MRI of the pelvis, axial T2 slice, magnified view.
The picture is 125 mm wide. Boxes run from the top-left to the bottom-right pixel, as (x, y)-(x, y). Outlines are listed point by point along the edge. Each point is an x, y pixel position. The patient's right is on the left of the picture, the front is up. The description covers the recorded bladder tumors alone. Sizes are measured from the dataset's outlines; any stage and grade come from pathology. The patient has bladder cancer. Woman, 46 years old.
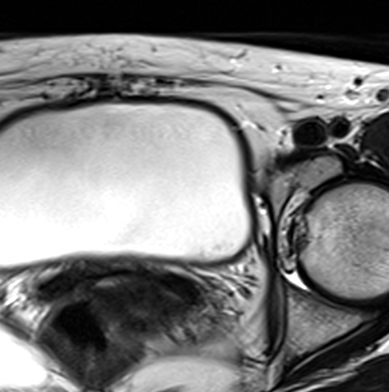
[{"name": "tumor area 1", "at": "box (192, 249)-(207, 257)"}, {"name": "tumor area 2", "at": "box (216, 241)-(230, 248)"}]
Two tumor areas are recorded; sizes are in this plane. Area 1: 5 x 4 mm to the patient's left of the midline, larger on other slices. Area 2: 5 x 3 mm on the patient's left.